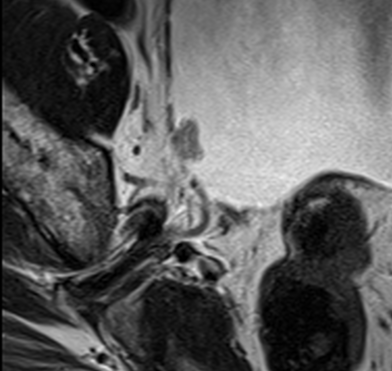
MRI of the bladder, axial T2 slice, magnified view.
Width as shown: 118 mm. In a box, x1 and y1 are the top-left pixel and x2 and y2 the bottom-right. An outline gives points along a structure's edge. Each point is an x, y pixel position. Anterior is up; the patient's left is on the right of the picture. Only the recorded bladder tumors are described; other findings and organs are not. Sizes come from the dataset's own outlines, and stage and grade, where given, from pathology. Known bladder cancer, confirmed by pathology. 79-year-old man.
There is a tumor to the patient's right of the midline, 13 x 10 mm on this image.
[{"name": "tumor", "at": "outline 184,119 196,119 198,123 200,156 181,156 171,142 173,129"}]
Recorded pathology: non-muscle-invasive, Ta.